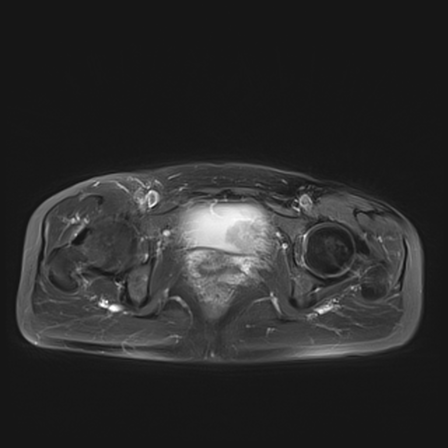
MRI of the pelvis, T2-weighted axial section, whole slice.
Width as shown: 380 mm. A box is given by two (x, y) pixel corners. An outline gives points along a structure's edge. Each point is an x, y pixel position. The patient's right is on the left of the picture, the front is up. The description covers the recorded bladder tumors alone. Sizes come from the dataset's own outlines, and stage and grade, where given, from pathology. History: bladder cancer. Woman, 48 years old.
A mass to the patient's left of the midline measures 37 x 31 mm in this plane.
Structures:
- Mass: box (225, 220)-(266, 252)
Recorded pathology: muscle-invasive, T2.